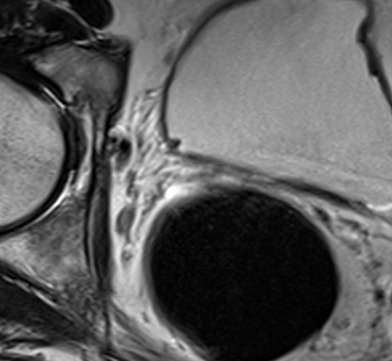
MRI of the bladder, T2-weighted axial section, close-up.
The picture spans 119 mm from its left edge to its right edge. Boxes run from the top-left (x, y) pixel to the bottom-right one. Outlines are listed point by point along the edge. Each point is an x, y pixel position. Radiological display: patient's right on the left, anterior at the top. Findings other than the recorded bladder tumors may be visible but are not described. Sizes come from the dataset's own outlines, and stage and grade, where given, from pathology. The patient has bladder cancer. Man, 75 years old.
A bladder tumor is seen to the patient's right of the midline; it measures 4 x 4 mm on this slice. Its largest section is on another slice.
The bladder tumor lies at box (168, 138) to (182, 149).